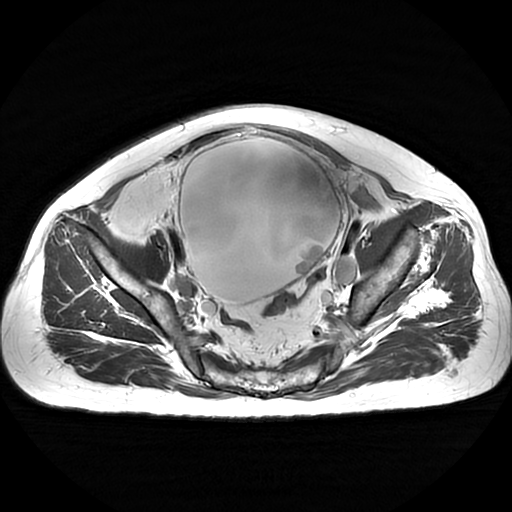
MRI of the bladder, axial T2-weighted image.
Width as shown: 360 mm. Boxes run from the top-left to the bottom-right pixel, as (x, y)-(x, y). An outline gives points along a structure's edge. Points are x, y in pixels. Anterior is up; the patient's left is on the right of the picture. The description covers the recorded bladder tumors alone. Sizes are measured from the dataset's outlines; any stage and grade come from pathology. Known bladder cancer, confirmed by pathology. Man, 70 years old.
There is a bladder mass to the patient's left of the midline, 26 x 15 mm on this image.
The bladder mass lies at outline (317, 244) (319, 244) (323, 248) (323, 251) (311, 266) (311, 269) (308, 270) (305, 274) (303, 274) (299, 271) (297, 272) (295, 266) (303, 260) (299, 251) (307, 253) (310, 248).
On pathology this was non-muscle-invasive (T1, invading subepithelial connective tissue) and high grade.